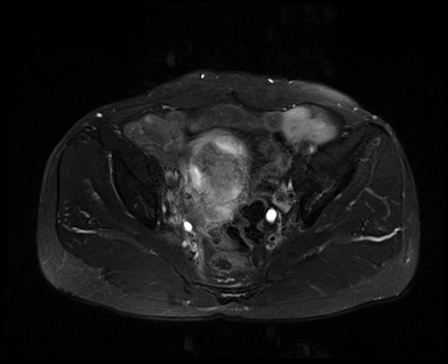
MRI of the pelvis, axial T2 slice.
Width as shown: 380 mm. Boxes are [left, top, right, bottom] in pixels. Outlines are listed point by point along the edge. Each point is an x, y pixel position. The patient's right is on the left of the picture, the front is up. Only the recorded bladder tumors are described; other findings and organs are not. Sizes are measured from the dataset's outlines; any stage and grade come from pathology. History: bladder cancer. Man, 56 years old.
[{"name": "bladder mass", "at": "outline 209,143 217,143 223,150 242,156 247,164 241,185 224,200 219,202 213,202 205,193 200,174 193,165 195,156"}]
A bladder mass measures 5.2 x 4.6 cm in this plane. It is larger on other slices.